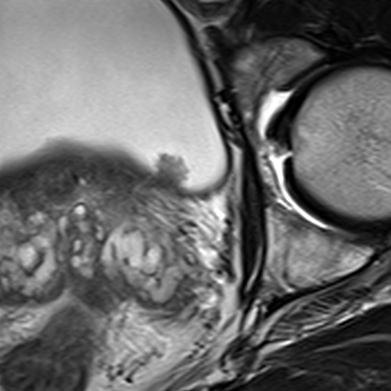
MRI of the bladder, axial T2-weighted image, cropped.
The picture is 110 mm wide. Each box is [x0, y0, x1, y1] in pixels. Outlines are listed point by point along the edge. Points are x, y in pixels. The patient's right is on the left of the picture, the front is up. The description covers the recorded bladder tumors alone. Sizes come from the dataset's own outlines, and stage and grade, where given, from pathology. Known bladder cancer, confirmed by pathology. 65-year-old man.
A bladder mass is seen on the patient's left; it measures 12 x 9 mm on this slice.
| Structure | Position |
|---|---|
| bladder mass | box [151, 151, 188, 182] |
Pathology recorded a high-grade, non-muscle-invasive tumor (pTa).